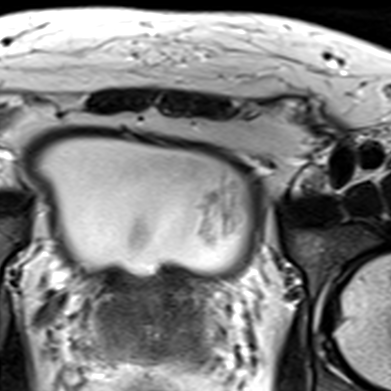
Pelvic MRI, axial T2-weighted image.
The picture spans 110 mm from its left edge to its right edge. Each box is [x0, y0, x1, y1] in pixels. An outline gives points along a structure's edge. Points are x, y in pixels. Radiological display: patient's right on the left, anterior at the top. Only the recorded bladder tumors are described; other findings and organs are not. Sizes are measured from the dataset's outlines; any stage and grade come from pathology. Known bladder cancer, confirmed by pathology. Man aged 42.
There is a mass to the patient's left of the midline, 24 x 18 mm on this image.
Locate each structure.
The mass is seen at box [196, 169, 253, 248].
Pathology recorded a low-grade, non-muscle-invasive tumor (pTa).